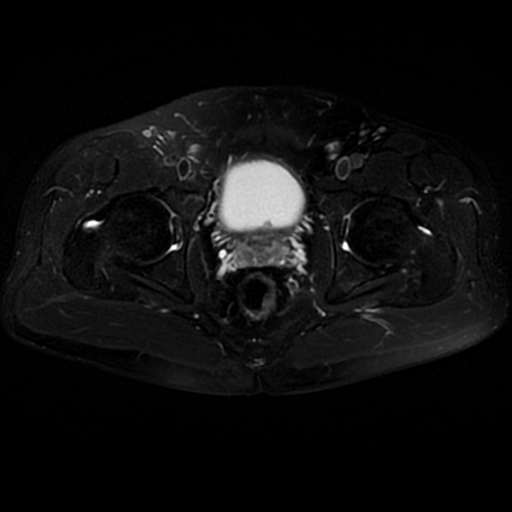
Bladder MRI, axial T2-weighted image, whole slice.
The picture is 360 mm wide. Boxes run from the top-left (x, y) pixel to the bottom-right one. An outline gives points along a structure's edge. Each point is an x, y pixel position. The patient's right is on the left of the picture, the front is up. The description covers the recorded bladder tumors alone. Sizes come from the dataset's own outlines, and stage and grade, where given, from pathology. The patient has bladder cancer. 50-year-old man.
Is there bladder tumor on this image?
A bladder mass is seen; it measures 13 x 9 mm on this slice.
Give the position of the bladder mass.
Box (254, 220) to (272, 230).
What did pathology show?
On pathology this was non-muscle-invasive (Ta, non-invasive papillary carcinoma) and low grade.